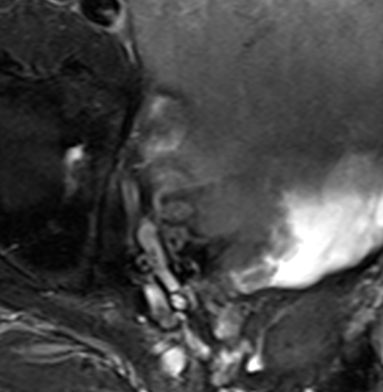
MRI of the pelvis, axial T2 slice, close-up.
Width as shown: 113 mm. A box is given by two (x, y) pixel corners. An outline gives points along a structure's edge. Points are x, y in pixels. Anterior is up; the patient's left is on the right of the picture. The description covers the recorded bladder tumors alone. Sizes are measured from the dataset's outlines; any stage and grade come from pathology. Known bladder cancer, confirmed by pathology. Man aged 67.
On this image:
- Tumor: outline (239, 166) (260, 166) (275, 176) (280, 204) (298, 232) (293, 252) (272, 260) (267, 265) (272, 272) (247, 287) (219, 280) (204, 229) (186, 216) (196, 191)
A tumor is seen; it measures 37 x 34 mm on this slice.
Pathology: non-muscle-invasive bladder cancer, pTa, low grade.